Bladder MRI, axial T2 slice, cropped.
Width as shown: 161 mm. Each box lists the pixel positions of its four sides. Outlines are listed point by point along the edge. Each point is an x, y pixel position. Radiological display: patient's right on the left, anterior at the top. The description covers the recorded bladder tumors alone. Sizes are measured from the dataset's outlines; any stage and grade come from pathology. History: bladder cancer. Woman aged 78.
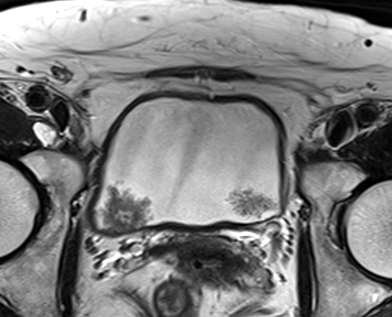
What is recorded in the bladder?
Two tumor areas are recorded; sizes are in this plane. Area 1: 2.6 x 2.2 cm to the patient's right of the midline. Area 2: 2.4 x 1.5 cm on the patient's left.
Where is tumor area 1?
Outline (117, 180) (123, 180) (116, 187) (120, 193) (127, 187) (131, 187) (130, 190) (136, 198) (142, 200) (148, 196) (151, 200) (148, 213) (154, 215) (154, 218) (146, 224) (131, 230) (113, 231) (107, 230) (102, 225) (104, 221) (93, 212) (107, 200) (107, 186).
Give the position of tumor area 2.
Outline (248, 184) (254, 192) (263, 192) (268, 196) (269, 193) (273, 201) (279, 201) (279, 209) (269, 209) (260, 218) (244, 218) (235, 213) (231, 210) (233, 206) (224, 198) (235, 187) (242, 187) (244, 190).
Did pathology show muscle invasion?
Each is recorded as non-muscle-invasive (pTa), low grade.